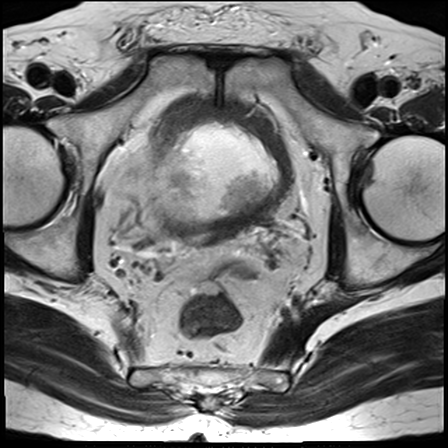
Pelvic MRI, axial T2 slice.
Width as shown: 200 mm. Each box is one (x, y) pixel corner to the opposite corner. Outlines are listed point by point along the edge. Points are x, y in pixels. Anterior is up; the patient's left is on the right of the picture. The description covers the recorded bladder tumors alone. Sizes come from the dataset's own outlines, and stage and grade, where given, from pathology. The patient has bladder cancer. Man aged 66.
Findings: A tumor is seen; it measures 28 x 17 mm on this slice.
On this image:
- Tumor: outline 249,171 261,171 270,178 270,191 263,203 235,216 217,209 227,185
Pathology recorded a low-grade, non-muscle-invasive tumor (pTa).